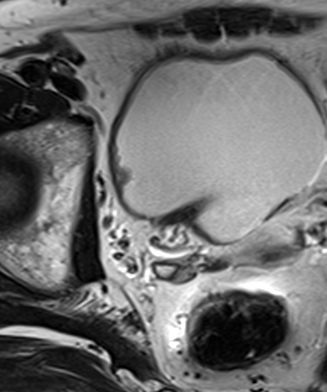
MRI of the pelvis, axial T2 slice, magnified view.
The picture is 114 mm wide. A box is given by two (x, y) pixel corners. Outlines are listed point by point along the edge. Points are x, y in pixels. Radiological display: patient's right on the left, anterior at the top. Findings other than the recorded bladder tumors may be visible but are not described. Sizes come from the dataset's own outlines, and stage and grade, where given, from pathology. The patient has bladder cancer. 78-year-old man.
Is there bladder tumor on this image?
A mass on the patient's right measures 1.6 x 0.7 cm in this plane. Its largest section is on another slice.
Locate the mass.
Box (113, 145)-(132, 189).